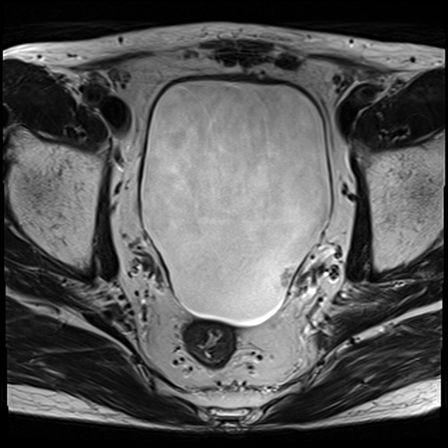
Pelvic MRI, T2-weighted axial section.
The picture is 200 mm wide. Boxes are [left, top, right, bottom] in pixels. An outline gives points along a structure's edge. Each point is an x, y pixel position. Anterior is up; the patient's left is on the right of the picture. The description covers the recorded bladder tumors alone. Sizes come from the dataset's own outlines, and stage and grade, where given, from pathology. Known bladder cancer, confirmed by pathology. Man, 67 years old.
A tumor is seen on the patient's left; it measures 10 x 6 mm on this slice. Its largest section is on another slice.
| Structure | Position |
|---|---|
| tumor | box [279, 267, 292, 287] |